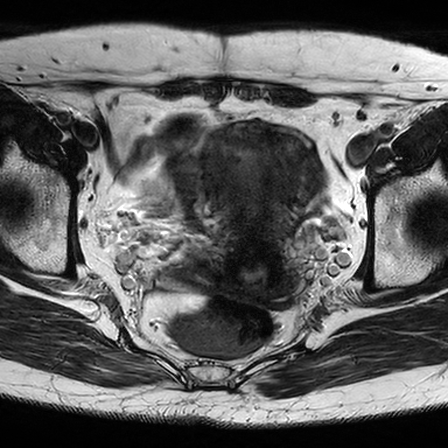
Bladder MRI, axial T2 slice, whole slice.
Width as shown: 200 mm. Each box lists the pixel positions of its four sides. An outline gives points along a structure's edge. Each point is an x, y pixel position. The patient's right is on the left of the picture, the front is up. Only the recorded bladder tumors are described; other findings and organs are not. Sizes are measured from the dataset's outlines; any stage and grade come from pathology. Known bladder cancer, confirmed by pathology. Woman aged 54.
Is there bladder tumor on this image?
A bladder tumor is seen on the patient's right; it measures 2.1 x 1.8 cm on this slice. Its largest section is on another slice.
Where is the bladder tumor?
Box left=128, top=179, right=173, bottom=216.